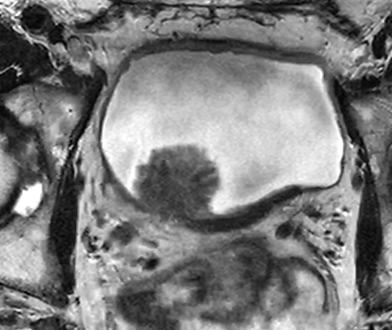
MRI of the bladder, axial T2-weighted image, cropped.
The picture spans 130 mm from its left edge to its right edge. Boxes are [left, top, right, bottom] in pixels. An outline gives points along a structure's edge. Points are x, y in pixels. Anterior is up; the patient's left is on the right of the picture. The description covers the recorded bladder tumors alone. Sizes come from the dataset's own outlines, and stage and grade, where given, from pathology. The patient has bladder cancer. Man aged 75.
Positions:
- Bladder tumor: box [133, 144, 219, 215]
A bladder tumor is seen; it measures 3.0 x 2.6 cm on this slice.
Pathology result: pT3, invading perivesical tissue; high grade.